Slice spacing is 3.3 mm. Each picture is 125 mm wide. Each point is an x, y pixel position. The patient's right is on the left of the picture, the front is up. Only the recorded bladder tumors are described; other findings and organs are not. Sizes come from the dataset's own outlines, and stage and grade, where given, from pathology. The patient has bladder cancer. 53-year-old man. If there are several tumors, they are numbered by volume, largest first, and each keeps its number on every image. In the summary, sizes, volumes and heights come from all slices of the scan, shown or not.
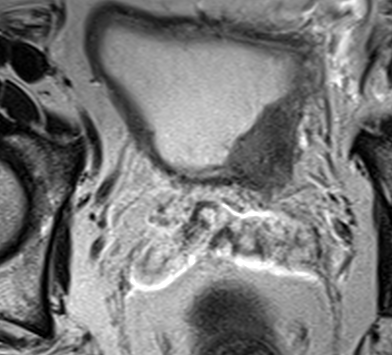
Bladder MRI: 5 axial T2 slices, superior to inferior.
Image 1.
The slice passes just above the recorded tumor.
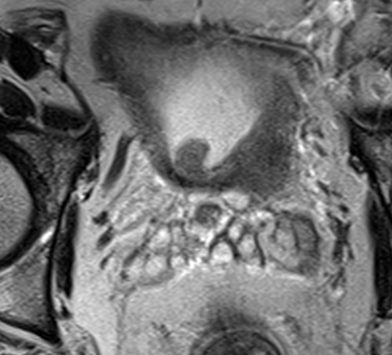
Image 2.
A bladder tumor measures 1.5 x 1.5 cm in this plane. Position: bladder tumor (190, 159).
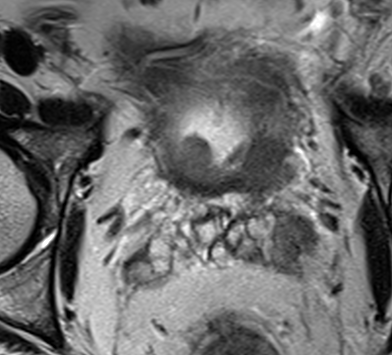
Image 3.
A bladder tumor measures 2.1 x 1.5 cm in this plane. Position: bladder tumor (192, 153).
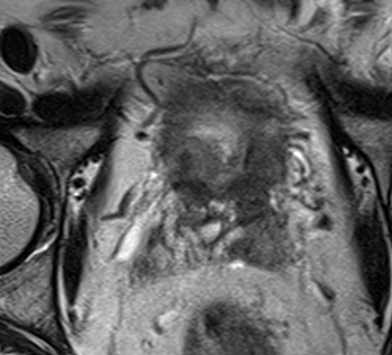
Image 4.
There is a bladder tumor, 2.1 x 1.4 cm on this image. Position: bladder tumor (206, 155).
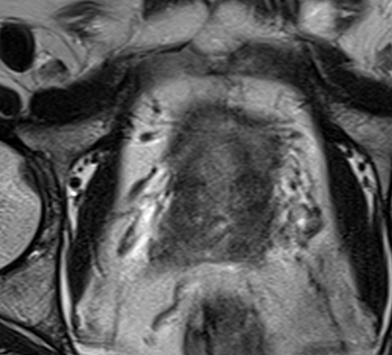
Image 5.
This image lies below the recorded tumor.
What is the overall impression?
A single bladder tumor is recorded. The tumor: 2.1 x 1.5 cm; largest cross-section at or near image 3. On pathology this was muscle-invasive (T2, invading muscle) and high grade.